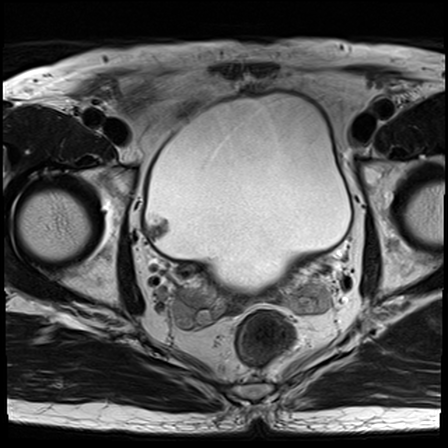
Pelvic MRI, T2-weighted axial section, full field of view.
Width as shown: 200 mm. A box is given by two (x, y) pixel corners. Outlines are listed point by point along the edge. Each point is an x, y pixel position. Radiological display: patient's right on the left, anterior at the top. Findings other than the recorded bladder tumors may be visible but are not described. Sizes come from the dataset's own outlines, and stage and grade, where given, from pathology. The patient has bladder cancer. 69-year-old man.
A mass on the patient's right measures 1.2 x 1.1 cm in this plane. It is larger on other slices.
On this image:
- Mass: outline (164, 217) (168, 219) (170, 221) (168, 234) (161, 240) (156, 241) (150, 237) (146, 226) (149, 223) (156, 223)